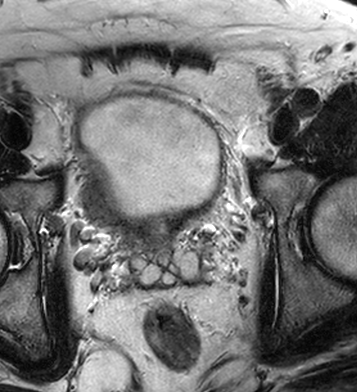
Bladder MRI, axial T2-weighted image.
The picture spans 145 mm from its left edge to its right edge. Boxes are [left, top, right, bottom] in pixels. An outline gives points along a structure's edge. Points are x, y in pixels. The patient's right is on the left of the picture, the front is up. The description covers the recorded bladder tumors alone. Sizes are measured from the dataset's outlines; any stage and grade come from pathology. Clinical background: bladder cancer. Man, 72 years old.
There is a mass to the patient's right of the midline, 29 x 13 mm on this image. Its largest section is on another slice.
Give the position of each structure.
The mass occupies outline 93,158 99,162 103,170 118,215 117,224 112,226 102,225 82,199 82,189.